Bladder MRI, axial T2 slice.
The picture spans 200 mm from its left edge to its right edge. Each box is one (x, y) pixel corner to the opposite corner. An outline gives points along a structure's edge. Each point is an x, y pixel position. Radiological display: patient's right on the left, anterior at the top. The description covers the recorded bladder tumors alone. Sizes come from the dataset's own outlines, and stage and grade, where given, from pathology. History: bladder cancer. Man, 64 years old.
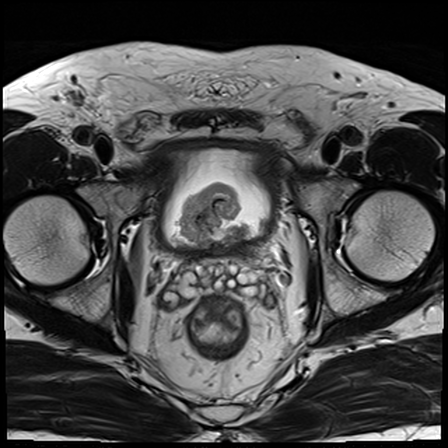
A tumor measures 3.8 x 3.2 cm in this plane.
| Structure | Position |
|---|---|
| tumor | outline 213,182 235,189 241,206 234,220 221,216 219,227 224,228 231,223 240,227 241,221 245,221 249,238 199,248 181,247 174,240 168,240 179,230 174,226 174,220 179,217 188,195 |
Pathology result: pTa, non-invasive papillary carcinoma; high grade.